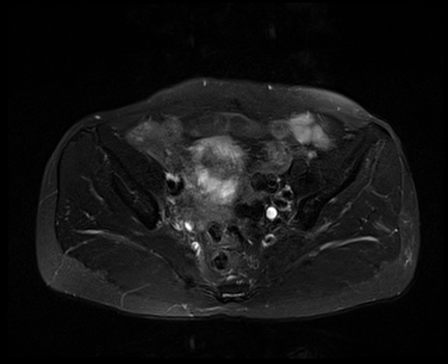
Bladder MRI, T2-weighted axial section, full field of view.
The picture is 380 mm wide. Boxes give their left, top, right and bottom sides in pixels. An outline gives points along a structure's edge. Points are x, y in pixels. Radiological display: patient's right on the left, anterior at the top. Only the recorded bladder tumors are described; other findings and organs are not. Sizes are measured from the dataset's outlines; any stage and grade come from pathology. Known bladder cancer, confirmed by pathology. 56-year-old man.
A tumor measures 38 x 30 mm in this plane. It is larger on other slices.
The tumor lies at outline (212, 144) (221, 150) (227, 156) (242, 158) (244, 160) (242, 165) (233, 174) (217, 175) (216, 178) (206, 172) (202, 168) (203, 151).